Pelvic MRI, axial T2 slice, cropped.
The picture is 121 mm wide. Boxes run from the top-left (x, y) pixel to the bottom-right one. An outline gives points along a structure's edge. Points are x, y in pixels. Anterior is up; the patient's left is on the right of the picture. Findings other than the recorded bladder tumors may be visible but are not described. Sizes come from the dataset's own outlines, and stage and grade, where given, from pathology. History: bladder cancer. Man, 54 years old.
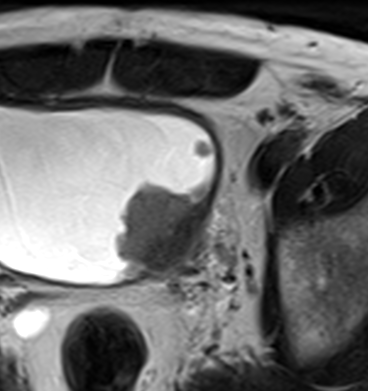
Findings: There is a mass to the patient's left of the midline, 44 x 24 mm on this image.
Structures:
- Mass: box (115, 179) to (209, 278)
Pathology: muscle-invasive bladder cancer, pT2, high grade.